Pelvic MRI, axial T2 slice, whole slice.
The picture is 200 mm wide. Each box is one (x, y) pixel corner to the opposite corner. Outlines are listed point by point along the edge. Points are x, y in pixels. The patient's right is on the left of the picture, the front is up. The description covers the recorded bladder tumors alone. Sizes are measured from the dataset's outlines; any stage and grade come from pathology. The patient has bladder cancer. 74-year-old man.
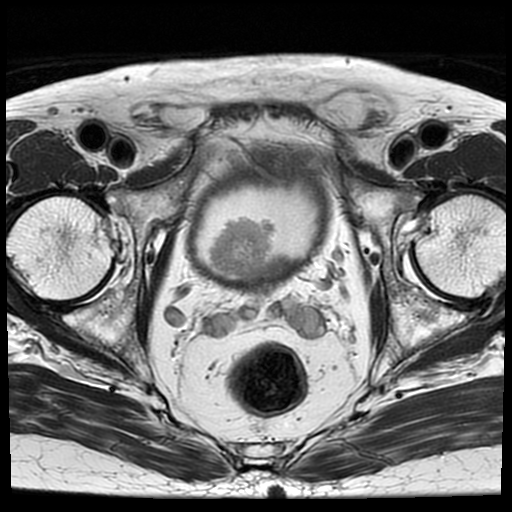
A tumor measures 3.0 x 2.5 cm in this plane.
The tumor occupies outline 240,215 256,221 268,218 276,227 272,248 266,255 261,272 256,276 222,275 213,268 206,256 207,248 221,225.
Pathology result: pT1, invading subepithelial connective tissue; high grade.